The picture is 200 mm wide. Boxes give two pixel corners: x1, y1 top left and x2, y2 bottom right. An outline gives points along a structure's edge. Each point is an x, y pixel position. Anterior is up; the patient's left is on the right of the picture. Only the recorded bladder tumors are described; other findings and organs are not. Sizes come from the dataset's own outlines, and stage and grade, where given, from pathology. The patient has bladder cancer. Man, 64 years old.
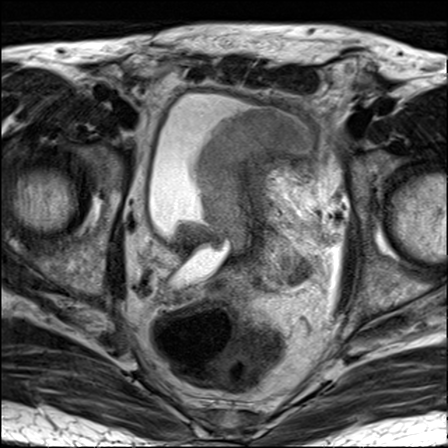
MRI of the bladder, axial T2-weighted image.
The mass is seen at box x1=185 y1=106 x2=320 y2=255.
There is a mass, 70 x 46 mm on this image.
Pathology recorded a high-grade, muscle-invasive tumor (pT3).